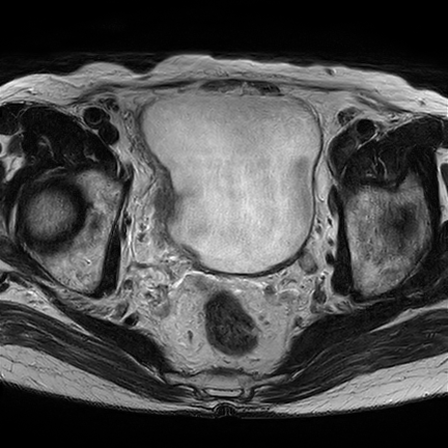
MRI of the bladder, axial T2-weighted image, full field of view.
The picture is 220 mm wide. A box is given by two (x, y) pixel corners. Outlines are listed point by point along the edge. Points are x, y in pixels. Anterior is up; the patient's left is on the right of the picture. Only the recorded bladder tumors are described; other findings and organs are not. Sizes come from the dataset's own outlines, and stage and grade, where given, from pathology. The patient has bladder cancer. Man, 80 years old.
A bladder mass is seen on the patient's right; it measures 27 x 12 mm on this slice. Its largest section is on another slice.
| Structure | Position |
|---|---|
| bladder mass | box (150, 169)-(175, 222) |